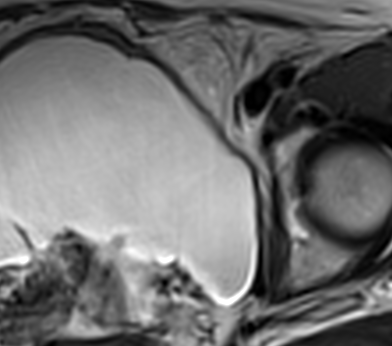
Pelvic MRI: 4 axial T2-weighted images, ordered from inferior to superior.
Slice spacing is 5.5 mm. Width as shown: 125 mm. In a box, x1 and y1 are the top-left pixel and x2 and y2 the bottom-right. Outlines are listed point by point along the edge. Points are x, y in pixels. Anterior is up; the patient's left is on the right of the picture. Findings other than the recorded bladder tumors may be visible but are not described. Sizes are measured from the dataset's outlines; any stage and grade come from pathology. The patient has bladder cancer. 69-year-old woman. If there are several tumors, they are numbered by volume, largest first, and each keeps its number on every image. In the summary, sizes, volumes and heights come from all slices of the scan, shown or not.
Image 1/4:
This image lies below the recorded tumor.
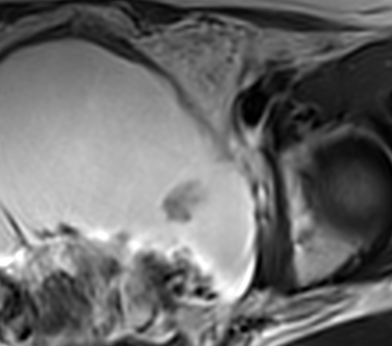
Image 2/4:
There is a bladder mass to the patient's left of the midline, 18 x 13 mm on this image. Position: bladder mass box x1=159 y1=174 x2=204 y2=226.
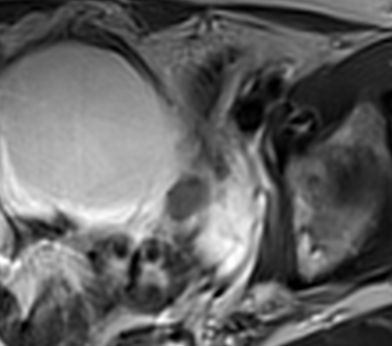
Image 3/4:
There is a bladder mass to the patient's left of the midline, 18 x 15 mm on this image. Position: bladder mass box x1=163 y1=174 x2=208 y2=222.
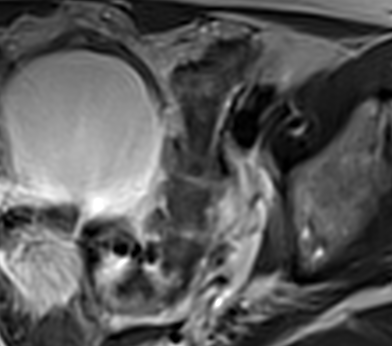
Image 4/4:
This image lies above the recorded tumor.
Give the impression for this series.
- There is one recorded bladder tumor.
- The tumor: 18 x 15 mm on the patient's left; largest cross-section at or near image 3.
- Pathology: non-muscle-invasive bladder cancer, pTa, low grade.